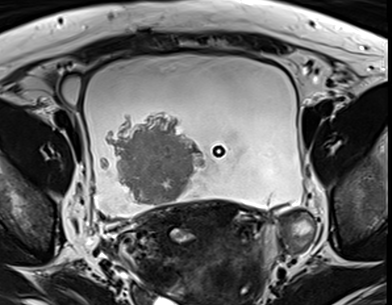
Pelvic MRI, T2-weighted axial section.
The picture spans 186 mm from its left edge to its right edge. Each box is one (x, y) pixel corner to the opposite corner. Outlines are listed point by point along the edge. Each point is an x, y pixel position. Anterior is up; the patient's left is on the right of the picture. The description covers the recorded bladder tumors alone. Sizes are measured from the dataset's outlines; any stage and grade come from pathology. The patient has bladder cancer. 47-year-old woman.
Tumor area 1: outline 154,109 178,115 178,129 201,147 209,166 172,203 141,207 132,204 126,188 117,182 105,130 111,128 115,138 125,111 130,124 145,124.
Tumor area 2 is seen at box (100, 159) to (107, 169).
Two tumor areas are recorded; sizes are in this plane. Area 1: 5.3 x 4.9 cm. Area 2: 5 x 4 mm to the patient's right of the midline.
Pathology recorded a low-grade, non-muscle-invasive tumor (pTa).